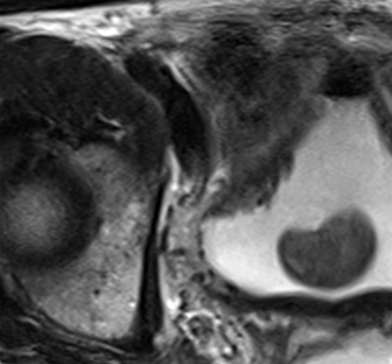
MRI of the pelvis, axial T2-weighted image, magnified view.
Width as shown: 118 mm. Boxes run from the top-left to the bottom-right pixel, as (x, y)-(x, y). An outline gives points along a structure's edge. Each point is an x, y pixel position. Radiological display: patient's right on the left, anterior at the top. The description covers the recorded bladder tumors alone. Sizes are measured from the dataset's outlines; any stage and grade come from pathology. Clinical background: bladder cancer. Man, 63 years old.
Mass: outline (266, 177) (272, 177) (278, 183) (270, 199) (239, 216) (214, 212) (230, 193).
A mass is seen to the patient's right of the midline; it measures 22 x 8 mm on this slice.
Pathology recorded a high-grade, non-muscle-invasive tumor (pT1).